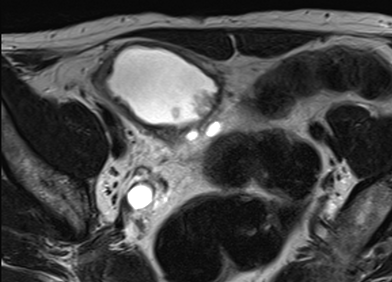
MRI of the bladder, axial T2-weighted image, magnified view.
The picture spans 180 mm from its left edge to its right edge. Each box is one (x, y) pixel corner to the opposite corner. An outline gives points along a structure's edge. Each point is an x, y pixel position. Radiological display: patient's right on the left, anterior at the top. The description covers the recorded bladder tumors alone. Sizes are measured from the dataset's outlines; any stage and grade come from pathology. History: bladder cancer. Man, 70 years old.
Findings: Three tumor areas are recorded; sizes are in this plane. Area 1: 16 x 12 mm, largest section on another slice. Area 2: 14 x 11 mm. Area 3: 6 x 5 mm on the patient's right. Some of the recorded areas overlap.
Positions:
- Tumor area 1: box (187, 86) to (214, 119)
- Tumor area 2: box (191, 88) to (214, 116)
- Tumor area 3: box (171, 107) to (180, 120)
Pathology, the same for each: non-muscle-invasive, pTa, high grade.